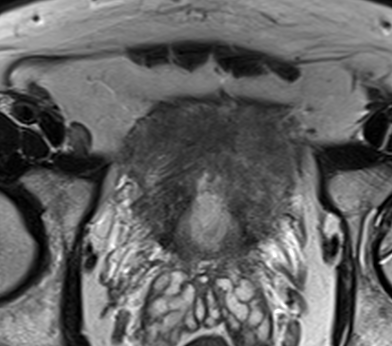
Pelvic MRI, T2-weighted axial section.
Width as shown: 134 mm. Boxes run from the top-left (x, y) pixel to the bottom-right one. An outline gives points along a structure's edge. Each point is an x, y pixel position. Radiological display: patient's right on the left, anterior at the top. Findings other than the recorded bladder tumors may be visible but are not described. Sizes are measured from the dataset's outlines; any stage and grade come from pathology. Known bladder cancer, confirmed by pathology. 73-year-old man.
A tumor is seen; it measures 7 x 6 mm on this slice. This slice lies below its largest section.
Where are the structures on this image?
The tumor occupies box (202, 222) to (220, 238).